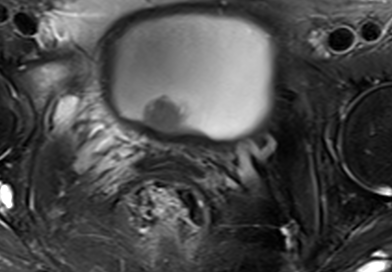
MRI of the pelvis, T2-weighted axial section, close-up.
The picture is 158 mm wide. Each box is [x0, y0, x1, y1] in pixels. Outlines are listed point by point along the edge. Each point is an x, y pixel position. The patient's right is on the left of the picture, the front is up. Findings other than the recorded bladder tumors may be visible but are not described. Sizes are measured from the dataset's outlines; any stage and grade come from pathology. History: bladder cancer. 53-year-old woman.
There is a mass, 2.8 x 1.7 cm on this image. This slice lies below its largest section.
The mass occupies outline 162,93 177,103 179,116 184,119 184,123 192,129 203,130 203,134 171,140 143,129 143,104.